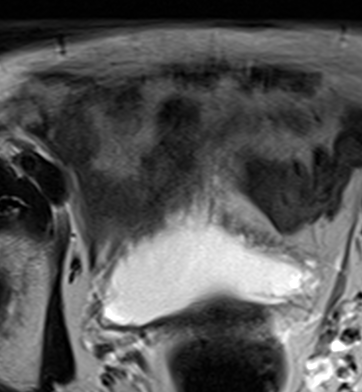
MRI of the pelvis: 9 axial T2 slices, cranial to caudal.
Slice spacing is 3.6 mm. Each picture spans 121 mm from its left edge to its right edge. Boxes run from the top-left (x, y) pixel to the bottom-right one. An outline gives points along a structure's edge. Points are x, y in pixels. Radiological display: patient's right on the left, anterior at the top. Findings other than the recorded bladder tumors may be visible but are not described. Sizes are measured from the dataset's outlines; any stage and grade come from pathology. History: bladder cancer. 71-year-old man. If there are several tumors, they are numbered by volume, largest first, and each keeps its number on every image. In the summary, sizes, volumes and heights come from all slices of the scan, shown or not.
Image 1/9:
This image lies above the recorded tumors.
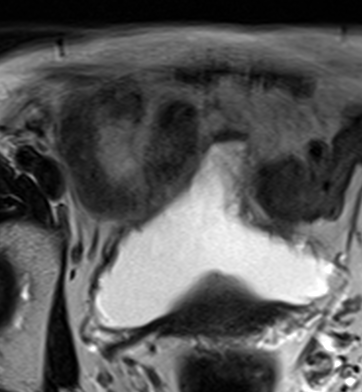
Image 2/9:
There are two recorded tumor areas on this image, sized in this plane. Tumor 2 (larger area) at outline 116,254 118,258 110,267 110,271 104,271 104,267: 8 x 3 mm to the patient's right of the midline, largest section on another slice. Tumor 2 (smaller area) at box (133, 226) to (142, 233): 4 x 3 mm on the patient's right.
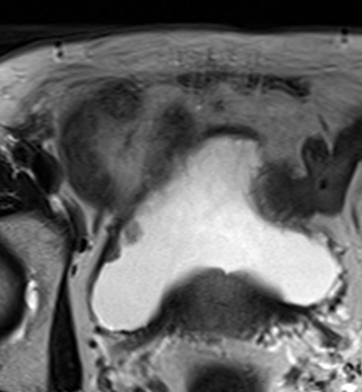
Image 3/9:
Two tumor areas are recorded; sizes are in this plane. Tumor 2 (larger area) at box (122, 220) to (144, 242): 9 x 8 mm to the patient's right of the midline. Tumor 2 (smaller area) at box (106, 241) to (121, 262): 8 x 4 mm on the patient's right.
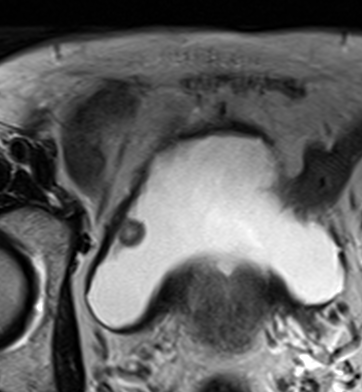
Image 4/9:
Tumor 2 at box (118, 220) to (146, 246): 11 x 10 mm to the patient's right of the midline.
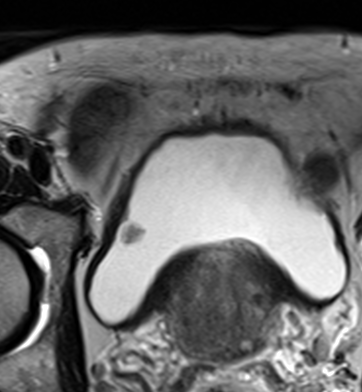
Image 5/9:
Tumor 2 at outline 128,205 130,210 128,220 136,222 146,232 140,242 134,244 124,244 120,240 122,228 130,222 122,220 128,210: 14 x 10 mm on the patient's right.
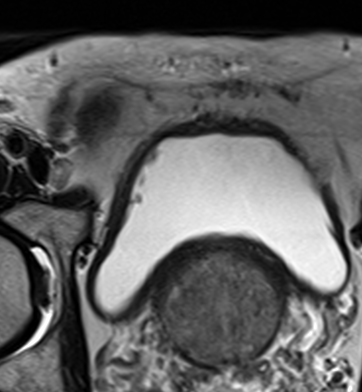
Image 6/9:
Three tumor areas are recorded; sizes are in this plane. Tumor 1 (largest area) at box (143, 145) to (160, 164): 8 x 5 mm to the patient's right of the midline, largest section on another slice. Tumor 1 (smaller area) at box (128, 192) to (142, 205): 6 x 4 mm to the patient's right of the midline. Tumor 1 (smaller area) at box (137, 175) to (146, 185): 5 x 2 mm on the patient's right.
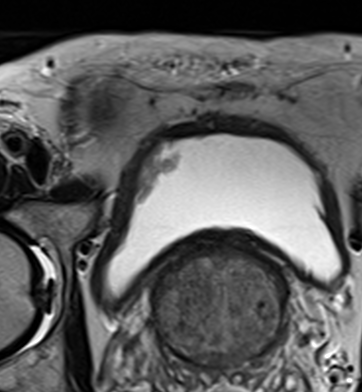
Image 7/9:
Tumor 1 at outline 161,142 175,142 169,148 165,144 159,150 159,157 163,159 179,152 179,163 171,177 165,177 159,173 154,183 154,191 148,195 142,205 138,205 136,203 140,187 138,171 142,169 142,163 150,156 150,152: 25 x 12 mm on the patient's right.
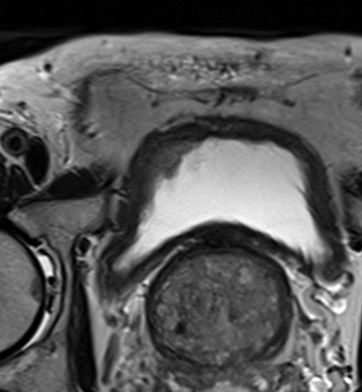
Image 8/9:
Tumor 1 at outline 199,138 201,138 201,146 197,150 187,150 181,154 183,161 177,165 177,177 163,177 159,181 159,185 156,187 152,195 150,216 142,222 140,197 148,189 146,181 150,175 152,161 169,144: 35 x 11 mm.
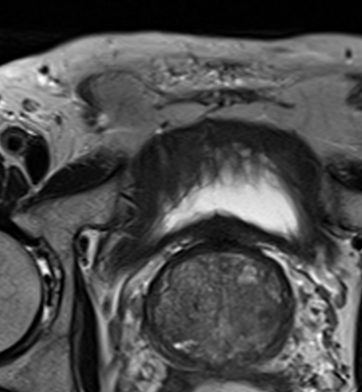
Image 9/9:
This image lies below the recorded tumors.
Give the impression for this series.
Two bladder tumors are recorded. Tumor 1: 35 x 11 mm; largest cross-section at or near image 8. Tumor 2: 11 x 10 x 14 mm on the patient's right; largest cross-section at or near image 4. Each is recorded as non-muscle-invasive (pTa), low grade.